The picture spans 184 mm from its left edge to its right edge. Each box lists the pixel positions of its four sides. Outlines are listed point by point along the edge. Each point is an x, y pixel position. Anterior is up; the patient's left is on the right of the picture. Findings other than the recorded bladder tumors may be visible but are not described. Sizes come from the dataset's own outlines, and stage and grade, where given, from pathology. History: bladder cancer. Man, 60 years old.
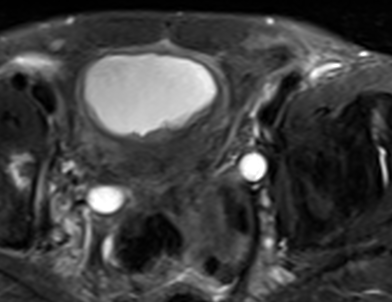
MRI of the pelvis, T2-weighted axial section, close-up.
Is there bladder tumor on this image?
A bladder mass measures 75 x 51 mm in this plane.
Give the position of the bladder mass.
Outline (215, 94) (224, 101) (224, 126) (191, 184) (178, 189) (122, 184) (103, 178) (73, 145) (80, 105) (105, 129) (147, 133) (168, 122) (178, 124).
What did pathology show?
Recorded pathology: muscle-invasive, T4.